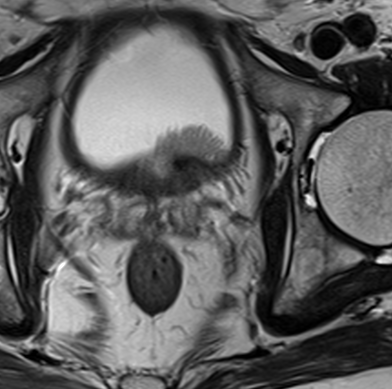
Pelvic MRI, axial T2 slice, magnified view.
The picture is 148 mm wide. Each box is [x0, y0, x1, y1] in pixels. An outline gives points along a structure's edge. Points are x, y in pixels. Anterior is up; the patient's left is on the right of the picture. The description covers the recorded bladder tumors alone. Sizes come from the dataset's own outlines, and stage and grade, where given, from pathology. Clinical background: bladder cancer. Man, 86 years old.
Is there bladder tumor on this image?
A bladder tumor is seen on the patient's left; it measures 3.0 x 1.9 cm on this slice. This slice lies below its largest section.
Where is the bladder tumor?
Outline 177,124 208,126 222,139 222,146 228,150 228,153 219,160 206,160 191,153 179,155 173,160 168,175 157,173 153,166 153,150 157,140 168,131 168,128 173,128.